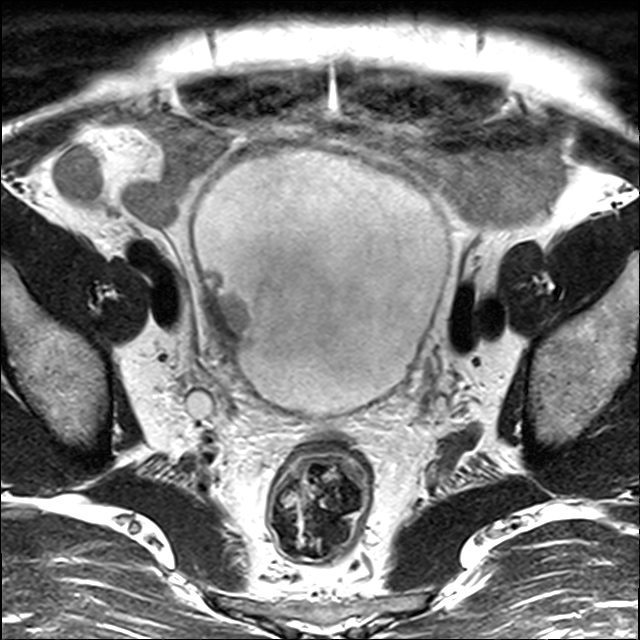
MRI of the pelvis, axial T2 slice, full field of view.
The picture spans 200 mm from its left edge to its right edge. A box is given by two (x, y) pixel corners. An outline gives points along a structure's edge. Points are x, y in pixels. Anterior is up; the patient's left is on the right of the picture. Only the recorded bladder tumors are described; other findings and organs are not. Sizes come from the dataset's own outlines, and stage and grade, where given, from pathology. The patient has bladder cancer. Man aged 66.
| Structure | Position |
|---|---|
| bladder mass | outline (204, 269) (212, 270) (223, 277) (223, 281) (216, 288) (219, 295) (236, 291) (249, 312) (250, 319) (243, 325) (229, 361) (205, 359) (207, 326) (201, 300) (201, 277) |
A bladder mass is seen on the patient's right; it measures 30 x 17 mm on this slice.
Pathology: muscle-invasive bladder cancer, pT3, high grade.